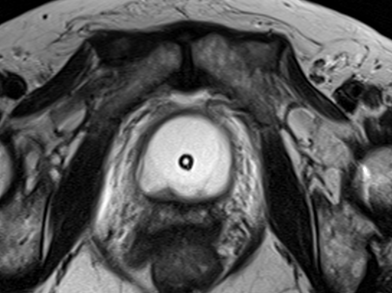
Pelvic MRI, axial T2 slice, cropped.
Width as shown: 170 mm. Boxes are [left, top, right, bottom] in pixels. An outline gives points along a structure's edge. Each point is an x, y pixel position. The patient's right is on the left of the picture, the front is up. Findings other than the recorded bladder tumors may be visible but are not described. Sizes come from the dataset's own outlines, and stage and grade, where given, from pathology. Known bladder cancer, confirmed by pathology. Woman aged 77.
A bladder mass is seen; it measures 25 x 8 mm on this slice. Its largest section is on another slice.
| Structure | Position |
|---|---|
| bladder mass | outline 164,185 169,185 173,189 177,189 183,193 193,193 196,189 205,189 205,200 203,202 161,200 157,196 149,196 149,190 153,190 |